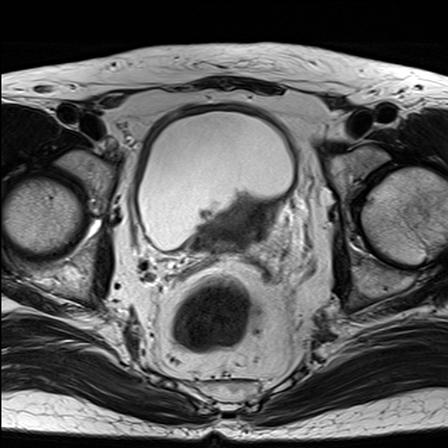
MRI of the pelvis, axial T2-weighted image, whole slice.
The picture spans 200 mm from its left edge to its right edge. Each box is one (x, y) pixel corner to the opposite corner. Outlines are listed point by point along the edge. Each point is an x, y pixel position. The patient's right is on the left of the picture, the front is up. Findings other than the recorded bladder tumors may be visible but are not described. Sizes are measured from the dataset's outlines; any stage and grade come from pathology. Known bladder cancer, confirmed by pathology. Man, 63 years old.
A bladder mass measures 50 x 28 mm in this plane.
The bladder mass occupies box (182, 188) to (285, 254).
Pathology recorded a high-grade, muscle-invasive tumor (pT2).